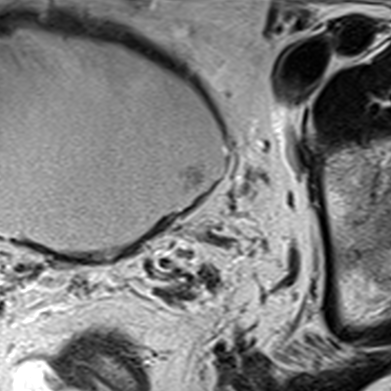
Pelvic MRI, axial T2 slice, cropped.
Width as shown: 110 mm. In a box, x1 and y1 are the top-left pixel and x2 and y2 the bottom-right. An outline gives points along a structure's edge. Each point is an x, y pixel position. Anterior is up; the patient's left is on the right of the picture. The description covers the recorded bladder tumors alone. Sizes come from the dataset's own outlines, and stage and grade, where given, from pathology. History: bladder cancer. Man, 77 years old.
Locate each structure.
The mass lies at box x1=178 y1=158 x2=204 y2=193.
There is a mass to the patient's left of the midline, 11 x 8 mm on this image.
Pathology result: pTa, non-invasive papillary carcinoma; low grade.